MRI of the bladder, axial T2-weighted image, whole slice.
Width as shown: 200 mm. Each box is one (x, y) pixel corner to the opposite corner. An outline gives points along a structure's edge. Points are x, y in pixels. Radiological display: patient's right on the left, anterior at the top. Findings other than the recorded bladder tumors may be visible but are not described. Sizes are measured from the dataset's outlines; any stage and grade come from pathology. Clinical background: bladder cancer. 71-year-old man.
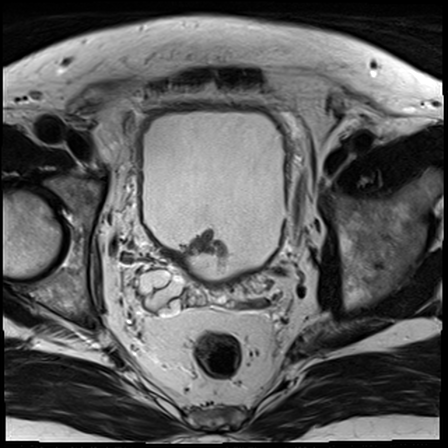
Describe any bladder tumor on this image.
A bladder tumor measures 24 x 16 mm in this plane.
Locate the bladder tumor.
Box (179, 228) to (230, 258).
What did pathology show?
On pathology this was non-muscle-invasive (Ta, non-invasive papillary carcinoma) and low grade.